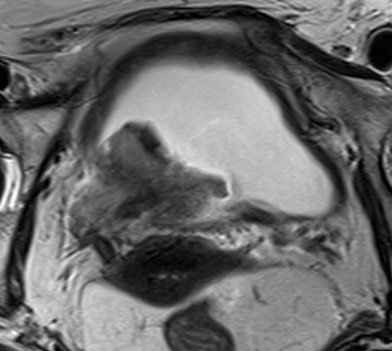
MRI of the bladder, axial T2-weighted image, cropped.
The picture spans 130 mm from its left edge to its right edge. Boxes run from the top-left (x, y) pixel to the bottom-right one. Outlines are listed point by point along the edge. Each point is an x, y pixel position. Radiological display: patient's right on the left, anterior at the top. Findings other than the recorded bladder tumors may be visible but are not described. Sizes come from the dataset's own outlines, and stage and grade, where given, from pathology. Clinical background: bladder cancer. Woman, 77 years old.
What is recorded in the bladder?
A bladder tumor is seen; it measures 45 x 25 mm on this slice.
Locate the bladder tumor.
Outline 125,121 153,123 157,138 181,162 224,177 228,196 213,200 192,219 183,217 172,198 151,181 136,179 111,160 106,140.
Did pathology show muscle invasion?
On pathology this was muscle-invasive (T2, invading muscle) and high grade.